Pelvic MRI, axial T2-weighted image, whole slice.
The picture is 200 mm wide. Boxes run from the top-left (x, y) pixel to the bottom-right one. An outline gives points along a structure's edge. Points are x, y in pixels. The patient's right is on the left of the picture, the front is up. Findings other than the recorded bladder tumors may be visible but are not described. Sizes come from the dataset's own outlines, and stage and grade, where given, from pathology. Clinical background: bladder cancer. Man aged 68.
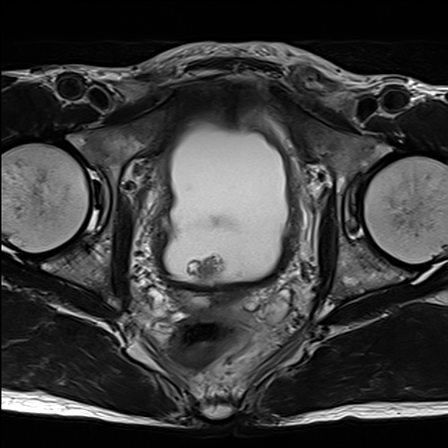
A bladder mass is seen; it measures 18 x 12 mm on this slice.
The bladder mass is seen at outline 219,254 226,266 224,272 209,282 192,282 193,277 186,273 186,262.
Pathology: non-muscle-invasive bladder cancer, pTa, low grade.